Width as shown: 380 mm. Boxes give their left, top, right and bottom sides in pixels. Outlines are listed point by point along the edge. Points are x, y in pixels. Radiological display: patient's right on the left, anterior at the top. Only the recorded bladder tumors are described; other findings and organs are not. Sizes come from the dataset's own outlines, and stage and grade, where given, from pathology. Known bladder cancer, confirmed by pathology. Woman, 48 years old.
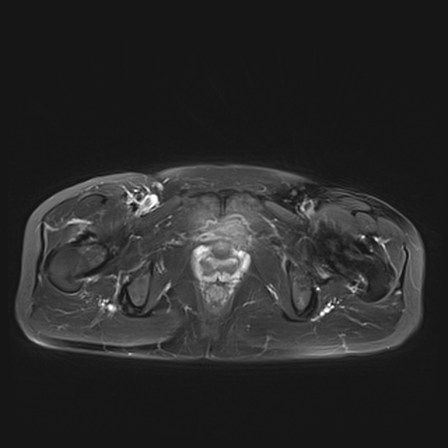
Pelvic MRI, axial T2 slice.
There is a tumor, 2.5 x 1.7 cm on this image. Its largest section is on another slice.
Tumor: outline (230, 221) (234, 221) (240, 224) (242, 227) (242, 228) (247, 234) (245, 237) (245, 241) (244, 242) (234, 241) (231, 238) (227, 237) (224, 234) (219, 231) (227, 223).